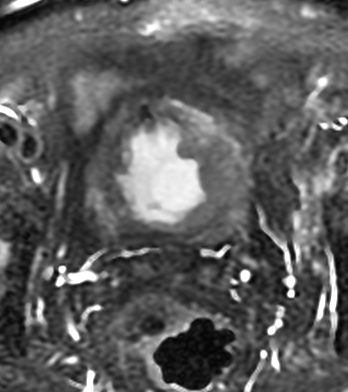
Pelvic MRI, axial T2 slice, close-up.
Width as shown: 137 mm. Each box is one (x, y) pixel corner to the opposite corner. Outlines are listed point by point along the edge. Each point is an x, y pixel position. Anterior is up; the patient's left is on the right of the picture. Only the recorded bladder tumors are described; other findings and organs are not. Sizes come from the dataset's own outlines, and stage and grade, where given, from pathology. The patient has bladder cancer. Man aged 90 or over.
A bladder mass measures 46 x 41 mm in this plane.
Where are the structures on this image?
Bladder mass: box (153, 132) to (245, 247).
Pathology result: pT3, invading perivesical tissue; high grade.